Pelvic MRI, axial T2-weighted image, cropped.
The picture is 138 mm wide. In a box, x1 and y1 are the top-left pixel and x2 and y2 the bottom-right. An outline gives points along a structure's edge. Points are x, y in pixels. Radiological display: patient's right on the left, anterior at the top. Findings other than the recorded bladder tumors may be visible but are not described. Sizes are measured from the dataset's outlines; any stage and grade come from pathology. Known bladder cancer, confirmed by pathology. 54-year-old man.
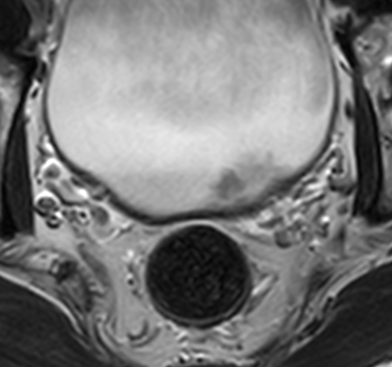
Bladder tumor: box x1=194 y1=148 x2=294 y2=207.
There is a bladder tumor on the patient's left, 3.6 x 1.9 cm on this image.
On pathology this was non-muscle-invasive (Ta, non-invasive papillary carcinoma) and low grade.